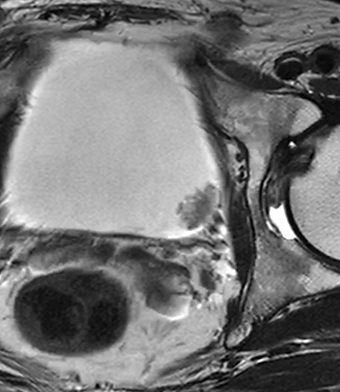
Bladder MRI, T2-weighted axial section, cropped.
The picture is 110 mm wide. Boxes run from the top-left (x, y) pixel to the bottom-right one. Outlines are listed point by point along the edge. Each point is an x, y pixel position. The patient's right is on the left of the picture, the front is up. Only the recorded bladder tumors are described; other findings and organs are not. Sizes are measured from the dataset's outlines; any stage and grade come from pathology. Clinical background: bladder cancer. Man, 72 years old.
A tumor is seen to the patient's left of the midline; it measures 1.8 x 1.2 cm on this slice.
The tumor lies at outline 204,181 217,184 217,199 204,222 199,226 190,229 183,224 176,211 177,197 185,190 197,187.
On pathology this was non-muscle-invasive (Ta, non-invasive papillary carcinoma) and low grade.